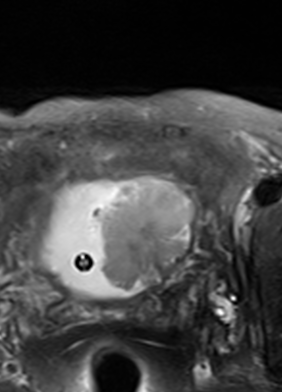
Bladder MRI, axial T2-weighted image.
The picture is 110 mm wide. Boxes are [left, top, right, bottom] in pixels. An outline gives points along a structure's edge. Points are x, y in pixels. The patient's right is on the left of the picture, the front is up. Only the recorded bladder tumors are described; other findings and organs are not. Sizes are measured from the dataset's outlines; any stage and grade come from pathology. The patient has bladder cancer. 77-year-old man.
A tumor is seen to the patient's left of the midline; it measures 47 x 38 mm on this slice.
[{"name": "tumor", "at": "outline 139,178 159,178 182,189 189,247 147,286 112,286 101,259 101,212"}]
Pathology: muscle-invasive bladder cancer, pT4, high grade.